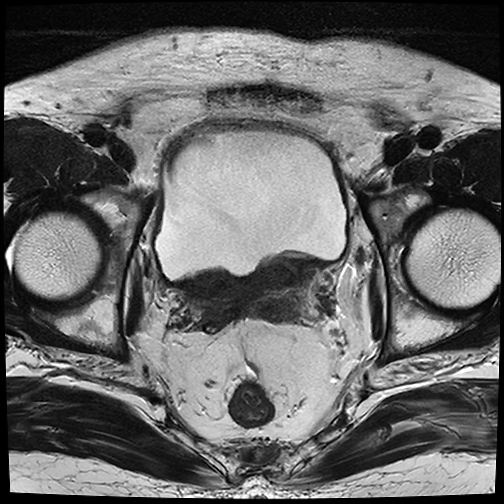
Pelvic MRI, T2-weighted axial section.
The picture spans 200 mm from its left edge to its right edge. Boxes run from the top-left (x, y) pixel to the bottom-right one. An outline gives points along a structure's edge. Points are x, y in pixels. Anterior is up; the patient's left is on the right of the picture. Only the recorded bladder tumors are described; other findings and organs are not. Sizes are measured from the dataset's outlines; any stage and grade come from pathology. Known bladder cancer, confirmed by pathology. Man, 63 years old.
A bladder tumor is seen; it measures 6.7 x 1.8 cm on this slice. It is larger on other slices.
[{"name": "bladder tumor", "at": "outline 285,250 308,250 336,265 292,289 224,305 199,304 169,286 180,275 208,266 242,274 272,252"}]